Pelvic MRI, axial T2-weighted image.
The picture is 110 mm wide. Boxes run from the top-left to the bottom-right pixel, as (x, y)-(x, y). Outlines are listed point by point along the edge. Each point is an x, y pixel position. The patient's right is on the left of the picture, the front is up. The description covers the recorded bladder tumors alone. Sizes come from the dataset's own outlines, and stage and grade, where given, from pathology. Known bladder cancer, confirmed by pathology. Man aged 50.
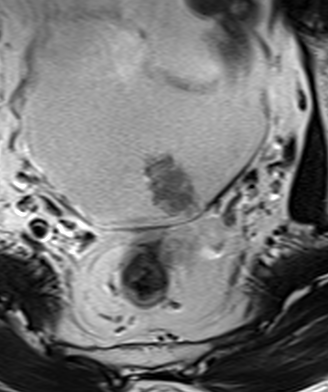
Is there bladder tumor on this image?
There is a bladder tumor, 2.6 x 1.7 cm on this image.
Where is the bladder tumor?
Box (138, 153)-(201, 217).
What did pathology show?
Recorded pathology: non-muscle-invasive, Ta.